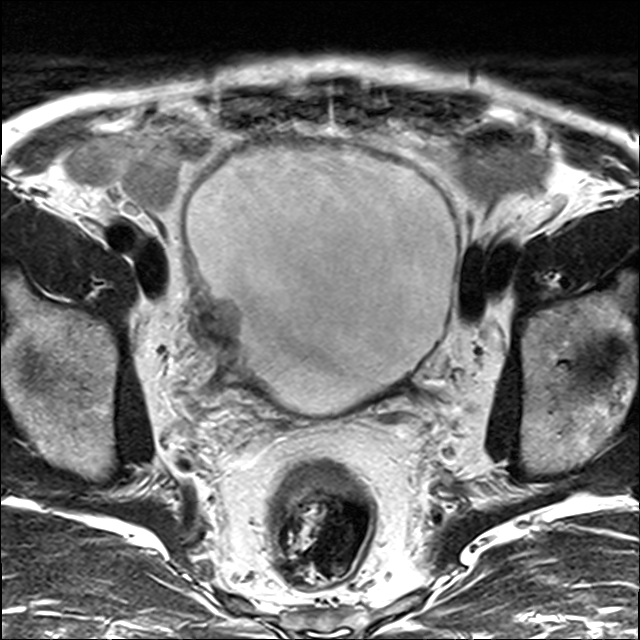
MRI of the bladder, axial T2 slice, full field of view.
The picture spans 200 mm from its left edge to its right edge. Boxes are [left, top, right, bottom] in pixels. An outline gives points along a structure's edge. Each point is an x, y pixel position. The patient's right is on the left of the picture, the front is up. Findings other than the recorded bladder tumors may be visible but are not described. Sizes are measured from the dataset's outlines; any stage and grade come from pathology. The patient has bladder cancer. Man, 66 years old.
The bladder mass is seen at outline 186,249 189,249 213,293 233,300 238,305 239,354 246,366 268,386 265,393 241,386 231,373 217,368 193,341 192,317 183,305 188,299 188,287 183,276.
There is a bladder mass to the patient's right of the midline, 5.2 x 1.8 cm on this image.
Pathology recorded a high-grade, muscle-invasive tumor (pT3).